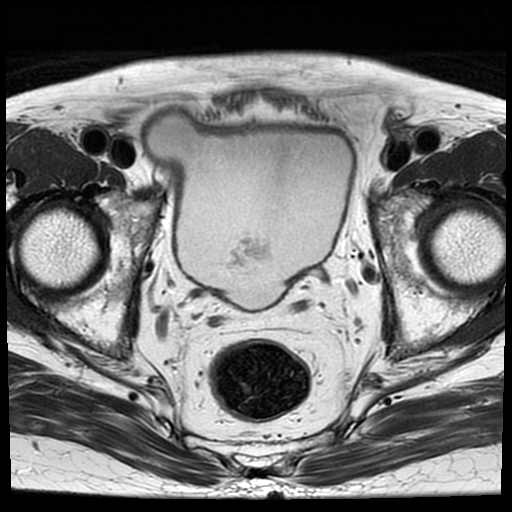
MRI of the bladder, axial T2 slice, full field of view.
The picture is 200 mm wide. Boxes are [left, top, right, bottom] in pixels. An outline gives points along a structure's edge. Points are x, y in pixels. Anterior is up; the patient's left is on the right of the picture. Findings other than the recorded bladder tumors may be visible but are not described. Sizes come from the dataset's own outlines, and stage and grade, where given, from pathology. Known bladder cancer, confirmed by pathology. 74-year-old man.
Mass: box [227, 237, 276, 268].
A mass is seen; it measures 2.0 x 1.2 cm on this slice. Its largest section is on another slice.